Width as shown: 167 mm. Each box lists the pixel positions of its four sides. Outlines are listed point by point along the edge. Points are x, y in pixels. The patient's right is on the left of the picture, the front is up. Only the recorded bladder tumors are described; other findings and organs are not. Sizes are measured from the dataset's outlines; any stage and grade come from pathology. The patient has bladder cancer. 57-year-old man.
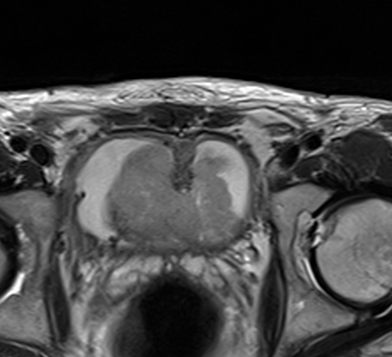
MRI of the pelvis, axial T2 slice.
A mass is seen; it measures 62 x 60 mm on this slice.
Positions:
- Mass: outline (134, 133) (168, 140) (217, 136) (196, 145) (194, 157) (228, 159) (219, 173) (245, 226) (226, 238) (182, 249) (124, 240) (110, 228) (104, 203) (122, 161) (148, 143)
On pathology this was muscle-invasive (T2, invading muscle) and low grade.